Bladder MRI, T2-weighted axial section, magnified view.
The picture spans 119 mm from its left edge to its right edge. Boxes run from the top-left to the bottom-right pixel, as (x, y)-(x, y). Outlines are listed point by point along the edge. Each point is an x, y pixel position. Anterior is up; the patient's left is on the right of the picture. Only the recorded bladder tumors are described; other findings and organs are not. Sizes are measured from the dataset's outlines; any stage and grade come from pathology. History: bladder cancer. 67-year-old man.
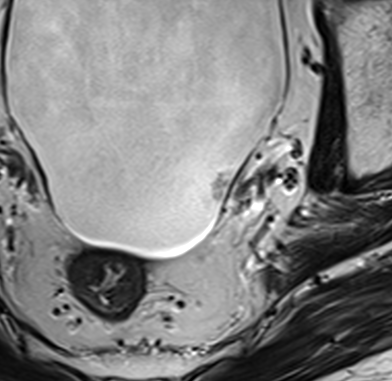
A mass is seen on the patient's left; it measures 10 x 6 mm on this slice. This slice lies above its largest section.
[{"name": "mass", "at": "box (209, 171)-(228, 201)"}]